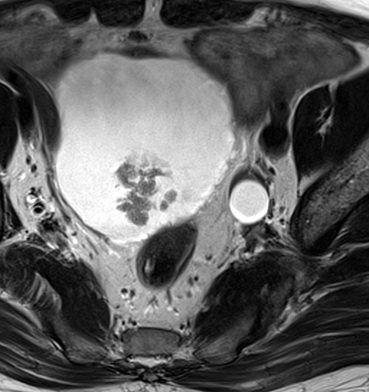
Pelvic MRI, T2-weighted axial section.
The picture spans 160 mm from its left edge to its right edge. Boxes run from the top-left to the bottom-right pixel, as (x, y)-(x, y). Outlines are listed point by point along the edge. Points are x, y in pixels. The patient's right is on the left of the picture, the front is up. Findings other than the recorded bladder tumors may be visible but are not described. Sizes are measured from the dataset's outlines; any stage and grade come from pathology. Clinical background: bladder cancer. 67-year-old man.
Two tumor areas are recorded; sizes are in this plane. Area 1: 34 x 27 mm, larger on other slices. Area 2: 11 x 6 mm.
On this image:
- Tumor area 1: outline (131, 152) (139, 165) (141, 154) (149, 154) (150, 166) (152, 154) (157, 154) (170, 173) (156, 178) (154, 206) (140, 228) (113, 206) (127, 190) (116, 188) (116, 173)
- Tumor area 2: box (159, 189)-(176, 211)